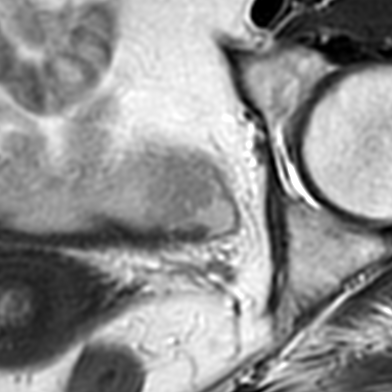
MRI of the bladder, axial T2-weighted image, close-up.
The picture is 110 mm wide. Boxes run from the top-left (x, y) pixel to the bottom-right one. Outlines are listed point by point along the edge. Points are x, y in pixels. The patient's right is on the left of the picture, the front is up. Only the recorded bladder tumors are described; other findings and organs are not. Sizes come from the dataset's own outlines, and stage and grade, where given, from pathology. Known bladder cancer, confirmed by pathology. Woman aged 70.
A mass to the patient's left of the midline measures 23 x 19 mm in this plane.
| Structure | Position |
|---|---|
| mass | outline 160,165 181,165 215,183 218,191 215,199 191,223 165,226 144,215 144,199 152,186 152,175 |
Pathology: non-muscle-invasive bladder cancer, pTa, high grade.